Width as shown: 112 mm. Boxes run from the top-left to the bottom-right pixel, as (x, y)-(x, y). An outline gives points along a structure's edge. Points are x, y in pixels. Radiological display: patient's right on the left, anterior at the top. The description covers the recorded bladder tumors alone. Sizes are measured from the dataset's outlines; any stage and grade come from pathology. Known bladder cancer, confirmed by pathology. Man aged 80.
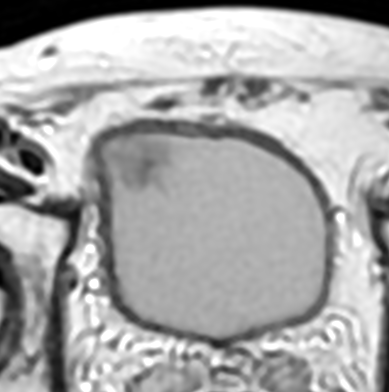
Bladder MRI, axial T2 slice, close-up.
Findings: A tumor is seen to the patient's right of the midline; it measures 22 x 17 mm on this slice.
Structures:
- Tumor: box (98, 135)-(170, 185)
Pathology result: pT1, invading subepithelial connective tissue; high grade.